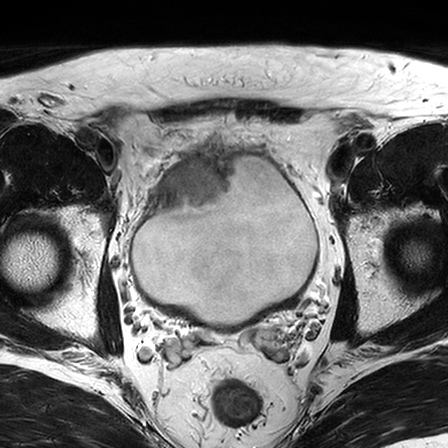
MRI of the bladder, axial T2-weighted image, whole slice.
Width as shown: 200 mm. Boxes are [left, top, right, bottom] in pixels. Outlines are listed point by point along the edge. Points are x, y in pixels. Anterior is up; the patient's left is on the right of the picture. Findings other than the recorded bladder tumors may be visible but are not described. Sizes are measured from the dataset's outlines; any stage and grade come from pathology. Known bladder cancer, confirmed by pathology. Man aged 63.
A bladder mass measures 4.8 x 2.8 cm in this plane.
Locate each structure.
The bladder mass lies at box [145, 132, 235, 213].
Pathology: muscle-invasive bladder cancer, pT3, high grade.